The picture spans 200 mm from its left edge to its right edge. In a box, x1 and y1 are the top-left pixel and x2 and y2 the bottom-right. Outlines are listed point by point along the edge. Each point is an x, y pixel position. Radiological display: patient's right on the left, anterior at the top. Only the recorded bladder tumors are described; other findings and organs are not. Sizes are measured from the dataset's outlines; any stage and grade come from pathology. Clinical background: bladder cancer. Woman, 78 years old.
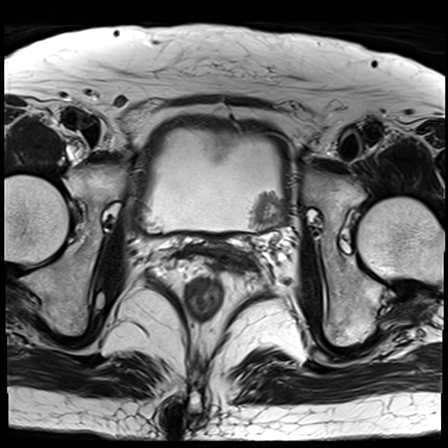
Pelvic MRI, T2-weighted axial section, full field of view.
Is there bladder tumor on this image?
There are two recorded tumor areas on this image, sized in this plane. Area 1: 22 x 17 mm on the patient's left. Area 2: 18 x 10 mm to the patient's right of the midline, below its largest section.
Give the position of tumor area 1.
Box x1=245 y1=190 x2=285 y2=231.
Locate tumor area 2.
Outline 139,202 146,205 151,210 151,213 149,213 144,209 142,207 140,209 146,216 144,220 154,221 156,226 164,224 163,233 158,228 151,230 150,227 146,231 137,224 135,219 139,214.
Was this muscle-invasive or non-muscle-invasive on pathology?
Pathology, the same for each: non-muscle-invasive, pTa, low grade.